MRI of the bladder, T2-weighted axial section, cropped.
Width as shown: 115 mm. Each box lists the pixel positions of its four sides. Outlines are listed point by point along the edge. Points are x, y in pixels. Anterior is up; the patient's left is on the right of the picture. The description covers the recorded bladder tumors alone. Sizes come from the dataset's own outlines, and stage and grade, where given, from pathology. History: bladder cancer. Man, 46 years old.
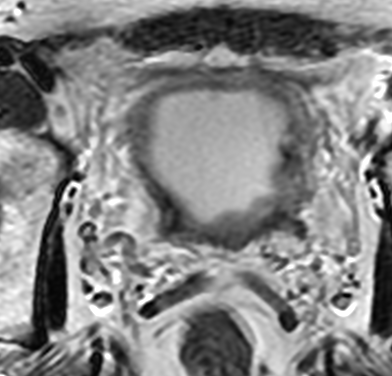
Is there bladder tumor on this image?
A mass measures 3.8 x 1.4 cm in this plane.
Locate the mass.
Outline (294, 133) (303, 151) (305, 179) (292, 201) (241, 239) (212, 232) (217, 219) (228, 208) (245, 210) (254, 197) (272, 195) (270, 184) (278, 170) (283, 144).
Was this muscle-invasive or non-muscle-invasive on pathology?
Pathology: muscle-invasive bladder cancer, pT4, high grade.